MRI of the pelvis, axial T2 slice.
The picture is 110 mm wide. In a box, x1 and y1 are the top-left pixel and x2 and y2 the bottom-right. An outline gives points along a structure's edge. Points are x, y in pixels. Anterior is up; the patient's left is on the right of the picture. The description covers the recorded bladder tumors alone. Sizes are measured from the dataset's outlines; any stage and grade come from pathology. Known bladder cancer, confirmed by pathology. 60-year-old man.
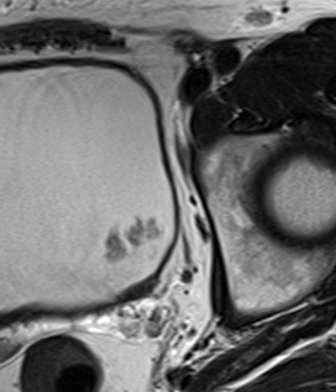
There are two recorded tumor areas on this image, sized in this plane. Area 1: 13 x 11 mm to the patient's left of the midline, largest section on another slice. Area 2: 12 x 7 mm on the patient's left.
Tumor area 1 is seen at box x1=124 y1=212 x2=164 y2=246.
Tumor area 2 occupies box x1=105 y1=226 x2=125 y2=259.